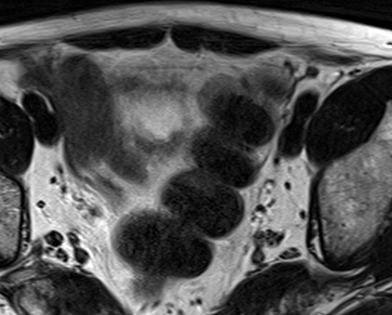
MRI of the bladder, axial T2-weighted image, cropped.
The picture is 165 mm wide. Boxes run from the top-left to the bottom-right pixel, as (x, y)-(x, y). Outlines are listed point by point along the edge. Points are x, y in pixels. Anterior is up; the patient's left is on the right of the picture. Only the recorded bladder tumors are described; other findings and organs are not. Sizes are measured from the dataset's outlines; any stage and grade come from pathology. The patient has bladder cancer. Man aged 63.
A bladder tumor is seen; it measures 27 x 16 mm on this slice. It is larger on other slices.
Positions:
- Bladder tumor: outline (131, 128) (141, 135) (160, 137) (165, 137) (169, 129) (193, 129) (193, 137) (186, 147) (177, 152) (172, 160) (165, 162) (146, 158) (143, 152) (137, 152)